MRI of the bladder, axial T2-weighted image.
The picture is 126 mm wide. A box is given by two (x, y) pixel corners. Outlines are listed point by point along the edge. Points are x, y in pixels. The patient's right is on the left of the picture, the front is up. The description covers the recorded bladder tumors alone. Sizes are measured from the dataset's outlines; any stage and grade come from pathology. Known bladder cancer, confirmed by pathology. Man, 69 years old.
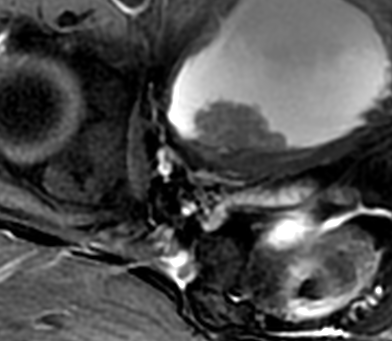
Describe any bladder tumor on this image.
A tumor is seen to the patient's right of the midline; it measures 3.2 x 1.9 cm on this slice.
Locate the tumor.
Box (194, 94)-(285, 152).
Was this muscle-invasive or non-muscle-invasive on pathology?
Recorded pathology: non-muscle-invasive, T1.